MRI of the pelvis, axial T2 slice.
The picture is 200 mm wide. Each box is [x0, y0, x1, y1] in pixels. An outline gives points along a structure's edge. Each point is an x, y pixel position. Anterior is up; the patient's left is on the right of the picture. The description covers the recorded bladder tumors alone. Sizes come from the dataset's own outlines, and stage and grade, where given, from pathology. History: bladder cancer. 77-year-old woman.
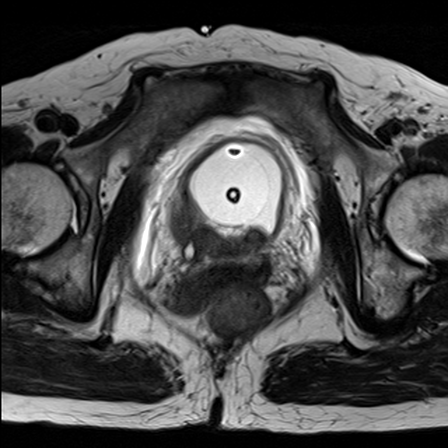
A mass measures 48 x 26 mm in this plane. Its largest section is on another slice.
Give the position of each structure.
The mass occupies box [169, 186, 271, 259].